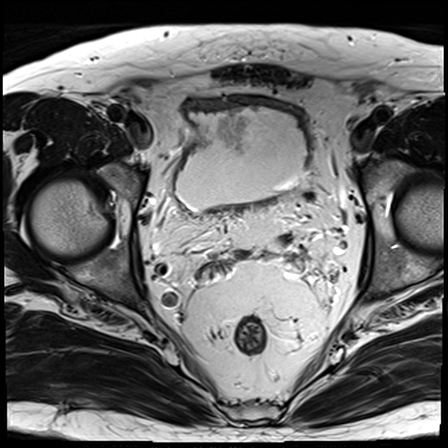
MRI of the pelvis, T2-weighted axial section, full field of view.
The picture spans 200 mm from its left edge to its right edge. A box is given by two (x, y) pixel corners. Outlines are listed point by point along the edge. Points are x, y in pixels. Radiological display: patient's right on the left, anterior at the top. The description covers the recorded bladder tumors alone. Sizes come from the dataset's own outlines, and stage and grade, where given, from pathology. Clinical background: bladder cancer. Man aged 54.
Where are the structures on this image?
The mass lies at outline (235, 107) (258, 107) (256, 112) (247, 107) (240, 114) (251, 119) (251, 123) (245, 128) (248, 133) (242, 135) (245, 140) (249, 140) (249, 147) (244, 149) (242, 156) (237, 156) (234, 150) (230, 150) (223, 140) (214, 136) (216, 122).
A mass measures 24 x 19 mm in this plane.
Recorded pathology: non-muscle-invasive, Ta.